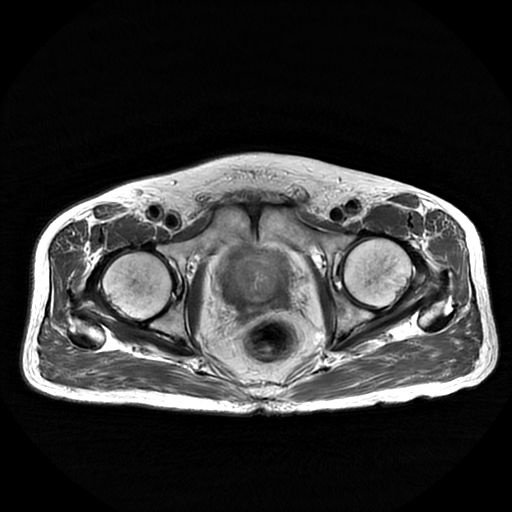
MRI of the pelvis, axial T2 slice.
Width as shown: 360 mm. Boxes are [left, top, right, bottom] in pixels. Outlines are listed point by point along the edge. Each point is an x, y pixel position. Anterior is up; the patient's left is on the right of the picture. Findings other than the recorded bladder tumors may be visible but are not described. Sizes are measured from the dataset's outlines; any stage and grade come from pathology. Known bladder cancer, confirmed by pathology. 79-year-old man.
Findings: A tumor measures 28 x 24 mm in this plane.
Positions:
- Tumor: box [254, 258, 288, 290]
On pathology this was muscle-invasive (T2, invading muscle) and high grade.